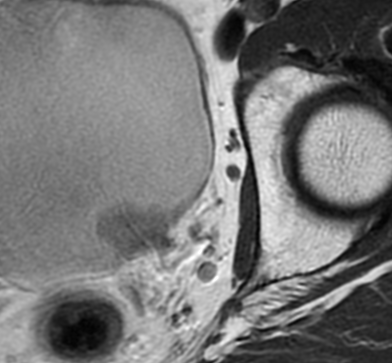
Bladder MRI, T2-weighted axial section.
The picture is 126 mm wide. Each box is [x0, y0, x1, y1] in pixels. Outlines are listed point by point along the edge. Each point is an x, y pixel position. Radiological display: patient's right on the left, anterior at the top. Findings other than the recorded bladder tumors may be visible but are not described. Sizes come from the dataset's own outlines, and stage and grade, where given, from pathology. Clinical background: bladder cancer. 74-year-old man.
There is a bladder tumor on the patient's left, 3.4 x 1.7 cm on this image.
On this image:
- Bladder tumor: outline 194,192 192,202 180,216 147,247 136,248 122,256 114,246 102,239 96,230 98,216 116,204 152,203 164,206
Pathology result: pT2, invading muscle; high grade.